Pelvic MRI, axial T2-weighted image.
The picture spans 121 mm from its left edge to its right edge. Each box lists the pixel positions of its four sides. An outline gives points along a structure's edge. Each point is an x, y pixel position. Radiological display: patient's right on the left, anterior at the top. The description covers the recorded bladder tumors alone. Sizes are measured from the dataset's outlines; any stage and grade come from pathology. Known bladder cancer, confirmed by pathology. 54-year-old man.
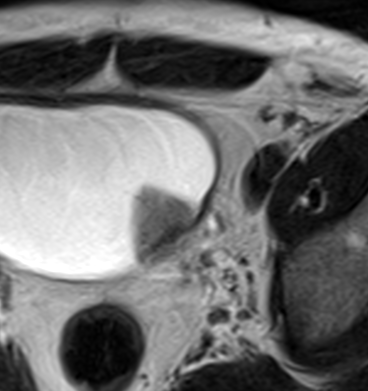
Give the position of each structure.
The bladder mass occupies box left=125, top=186, right=195, bottom=266.
A bladder mass to the patient's left of the midline measures 27 x 23 mm in this plane.
Pathology: muscle-invasive bladder cancer, pT2, high grade.